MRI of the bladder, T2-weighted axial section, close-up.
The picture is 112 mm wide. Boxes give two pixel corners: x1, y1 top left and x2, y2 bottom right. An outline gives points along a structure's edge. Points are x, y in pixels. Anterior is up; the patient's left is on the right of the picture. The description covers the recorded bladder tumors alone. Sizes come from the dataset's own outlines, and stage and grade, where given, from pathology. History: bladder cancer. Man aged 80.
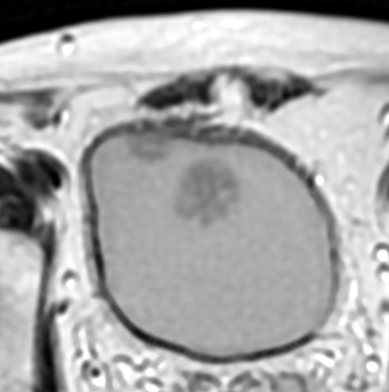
Two tumor areas are recorded; sizes are in this plane. Area 1: 23 x 19 mm. Area 2: 17 x 9 mm to the patient's right of the midline.
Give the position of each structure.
Tumor area 1 lies at outline 202,160 221,162 243,177 241,192 226,202 231,214 219,214 209,226 204,226 194,211 189,216 182,216 172,206 187,167.
Tumor area 2 occupies outline 160,131 179,133 165,133 160,138 167,145 162,150 165,157 143,160 128,148 123,138 123,135 153,135.
Each is recorded as non-muscle-invasive (pT1), high grade.